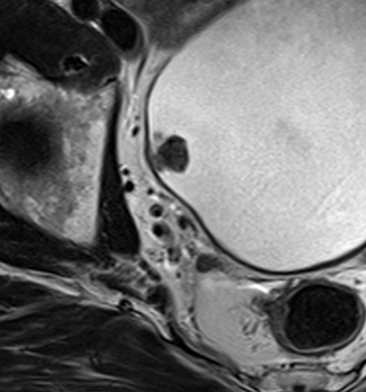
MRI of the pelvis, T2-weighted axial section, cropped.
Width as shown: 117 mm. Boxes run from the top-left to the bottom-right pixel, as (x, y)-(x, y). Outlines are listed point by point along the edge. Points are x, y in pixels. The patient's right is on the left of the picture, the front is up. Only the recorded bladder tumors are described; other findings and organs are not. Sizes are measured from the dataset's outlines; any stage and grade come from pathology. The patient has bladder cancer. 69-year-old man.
There is a bladder mass on the patient's right, 1.5 x 1.4 cm on this image.
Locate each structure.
Bladder mass: box (148, 135)-(188, 177).
Recorded pathology: non-muscle-invasive, Ta.